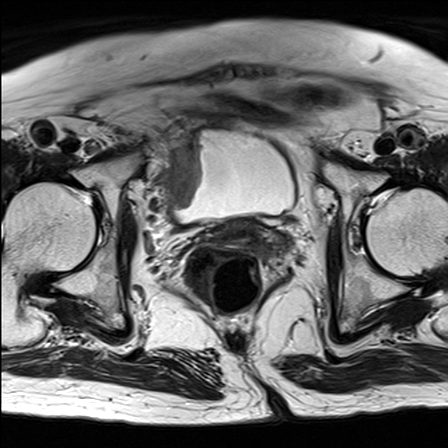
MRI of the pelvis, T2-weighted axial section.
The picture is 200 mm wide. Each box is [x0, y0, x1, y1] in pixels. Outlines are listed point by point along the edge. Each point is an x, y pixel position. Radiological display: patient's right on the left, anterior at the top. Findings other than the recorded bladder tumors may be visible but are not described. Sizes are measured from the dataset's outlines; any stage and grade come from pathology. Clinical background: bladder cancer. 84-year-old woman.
A mass on the patient's right measures 3.6 x 1.4 cm in this plane.
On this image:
- Mass: outline 196,133 202,133 199,142 203,143 200,150 202,179 193,198 191,199 191,205 185,209 175,209 174,207 175,161
On pathology this was muscle-invasive (T3, invading perivesical tissue) and high grade.